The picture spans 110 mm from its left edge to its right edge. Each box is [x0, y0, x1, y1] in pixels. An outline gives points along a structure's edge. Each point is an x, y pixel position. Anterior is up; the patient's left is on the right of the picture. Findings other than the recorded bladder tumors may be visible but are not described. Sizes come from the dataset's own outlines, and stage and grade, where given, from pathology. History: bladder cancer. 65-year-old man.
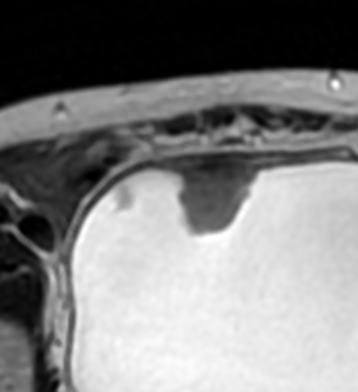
MRI of the bladder, T2-weighted axial section, close-up.
Findings: There is a bladder mass, 32 x 22 mm on this image.
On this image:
- Bladder mass: outline 267,160 270,160 263,163 249,176 247,192 231,213 233,220 217,229 206,229 201,233 197,233 183,213 181,204 183,176 181,172 199,167 208,176 222,178 224,176 220,169 222,163 256,165
Pathology result: pT2, invading muscle; low grade.